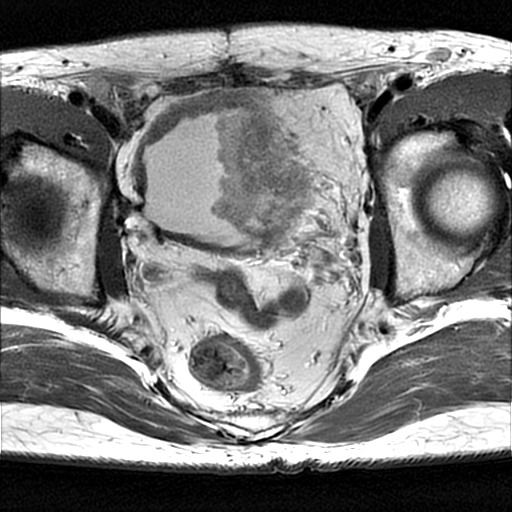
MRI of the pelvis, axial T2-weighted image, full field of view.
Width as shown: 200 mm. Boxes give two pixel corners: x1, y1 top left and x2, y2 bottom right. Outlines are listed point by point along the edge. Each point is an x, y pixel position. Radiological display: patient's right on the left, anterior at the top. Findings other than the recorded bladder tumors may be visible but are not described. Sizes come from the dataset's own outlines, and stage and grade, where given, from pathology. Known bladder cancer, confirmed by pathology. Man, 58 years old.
A bladder tumor is seen; it measures 52 x 38 mm on this slice.
Bladder tumor: outline 226,112 257,118 303,180 297,215 264,235 268,238 239,236 211,212 221,192 218,177 225,174 216,162 220,143 214,129.
Pathology result: pT2, invading muscle; high grade.